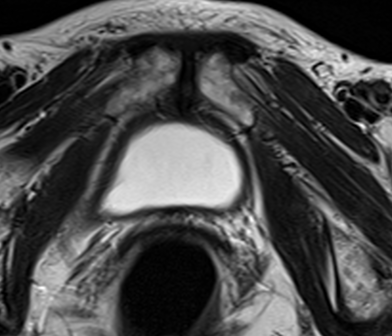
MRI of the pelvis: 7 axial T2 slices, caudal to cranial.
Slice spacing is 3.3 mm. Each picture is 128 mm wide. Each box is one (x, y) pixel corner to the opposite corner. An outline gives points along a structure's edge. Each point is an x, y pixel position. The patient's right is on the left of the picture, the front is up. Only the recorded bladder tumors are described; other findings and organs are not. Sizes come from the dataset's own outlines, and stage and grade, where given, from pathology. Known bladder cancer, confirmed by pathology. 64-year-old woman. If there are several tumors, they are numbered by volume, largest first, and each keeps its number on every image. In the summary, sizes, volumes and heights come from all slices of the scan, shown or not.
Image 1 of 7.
This image lies below the recorded tumor.
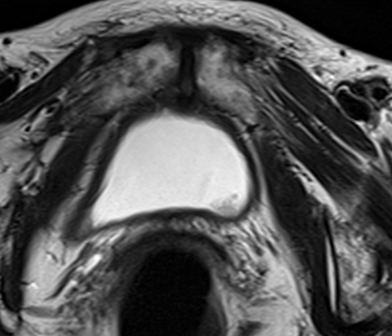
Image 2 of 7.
A tumor on the patient's left measures 10 x 8 mm in this plane. It is larger on other slices. Position: tumor box (208, 191) to (238, 213).
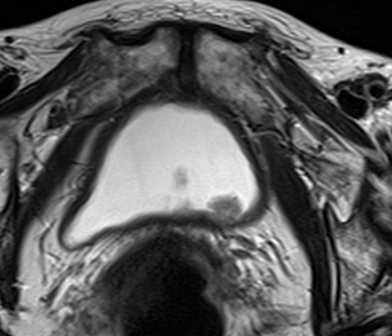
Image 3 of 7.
There are three recorded tumor areas on this image, sized in this plane. Tumor (largest area) at box (206, 193) to (242, 223): 14 x 10 mm to the patient's left of the midline, below its largest section. Tumor (smaller area) at box (161, 195) to (190, 209): 10 x 6 mm. Tumor (smaller area) at box (170, 162) to (186, 190): 9 x 6 mm.
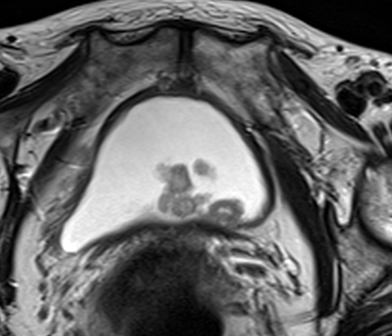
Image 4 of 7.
A tumor measures 34 x 24 mm in this plane. Position: tumor box (149, 159) to (244, 225).
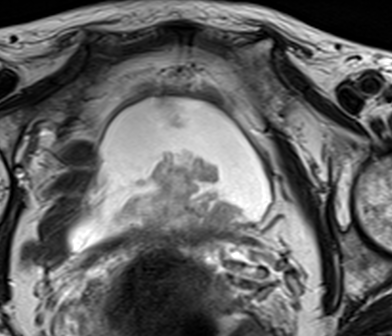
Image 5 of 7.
There is a tumor, 46 x 28 mm on this image. Position: tumor box (111, 147) to (251, 230).
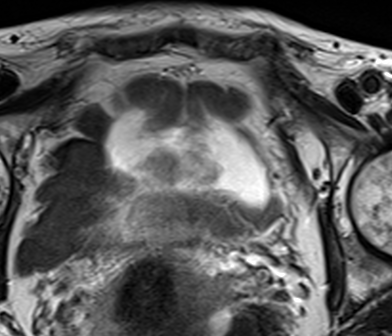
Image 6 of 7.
A tumor is seen; it measures 33 x 20 mm on this slice. Position: tumor box (128, 128) to (226, 186).
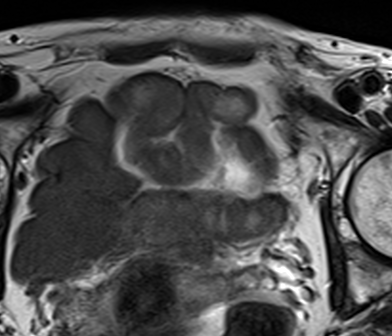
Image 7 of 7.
This image lies above the recorded tumor.
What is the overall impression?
A single bladder tumor is recorded. The tumor: 46 x 28 x 16 mm, about 6 mL; largest cross-section at or near image 5. Pathology recorded a low-grade, non-muscle-invasive tumor (pTa).